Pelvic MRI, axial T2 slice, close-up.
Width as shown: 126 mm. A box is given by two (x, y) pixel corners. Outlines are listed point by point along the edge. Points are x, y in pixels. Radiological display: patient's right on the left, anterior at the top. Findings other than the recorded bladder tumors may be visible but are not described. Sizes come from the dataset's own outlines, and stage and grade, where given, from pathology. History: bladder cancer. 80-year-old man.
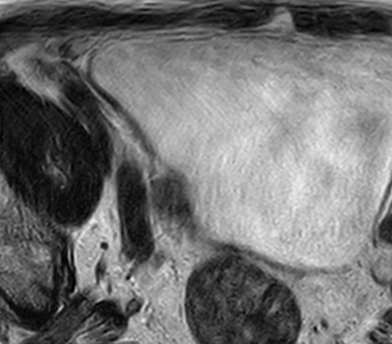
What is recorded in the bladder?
There is a bladder tumor to the patient's right of the midline, 26 x 14 mm on this image. It is larger on other slices.
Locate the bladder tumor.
Outline (165, 160) (188, 174) (187, 203) (195, 228) (191, 234) (179, 233) (163, 218) (149, 190) (152, 171).